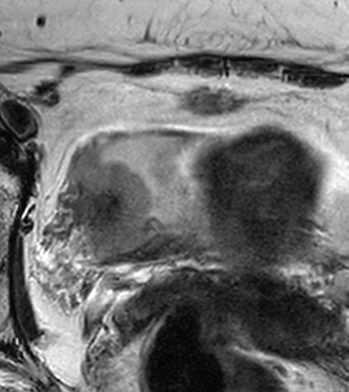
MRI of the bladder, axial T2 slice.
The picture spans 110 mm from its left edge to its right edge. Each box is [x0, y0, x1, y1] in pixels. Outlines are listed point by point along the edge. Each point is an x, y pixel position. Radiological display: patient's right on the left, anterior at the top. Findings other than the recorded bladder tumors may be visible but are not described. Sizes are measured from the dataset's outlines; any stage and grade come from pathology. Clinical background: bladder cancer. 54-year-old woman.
Findings: A tumor is seen to the patient's right of the midline; it measures 37 x 28 mm on this slice.
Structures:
- Tumor: outline 88,147 95,147 106,162 121,161 144,179 151,195 149,215 157,228 149,245 109,260 88,255 86,232 108,220 114,210 109,194 90,190 71,179 76,157
Pathology: muscle-invasive bladder cancer, pT2, high grade.